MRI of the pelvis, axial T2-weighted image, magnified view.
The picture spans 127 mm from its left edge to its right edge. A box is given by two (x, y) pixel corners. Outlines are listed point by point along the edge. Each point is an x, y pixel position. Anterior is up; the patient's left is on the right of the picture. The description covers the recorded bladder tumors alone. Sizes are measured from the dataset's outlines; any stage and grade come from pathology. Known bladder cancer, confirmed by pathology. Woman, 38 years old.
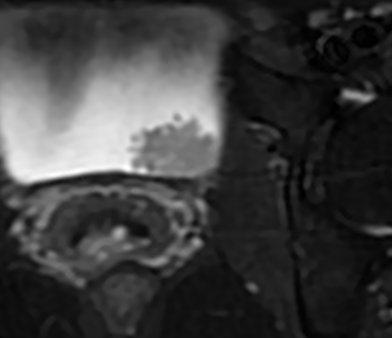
A bladder mass to the patient's left of the midline measures 2.9 x 2.2 cm in this plane.
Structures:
- Bladder mass: outline (173, 114) (178, 114) (183, 122) (195, 119) (198, 132) (210, 135) (215, 140) (215, 160) (208, 170) (185, 178) (167, 167) (135, 167) (132, 165) (132, 140) (147, 130) (170, 125)
Pathology result: pTa, non-invasive papillary carcinoma; high grade.